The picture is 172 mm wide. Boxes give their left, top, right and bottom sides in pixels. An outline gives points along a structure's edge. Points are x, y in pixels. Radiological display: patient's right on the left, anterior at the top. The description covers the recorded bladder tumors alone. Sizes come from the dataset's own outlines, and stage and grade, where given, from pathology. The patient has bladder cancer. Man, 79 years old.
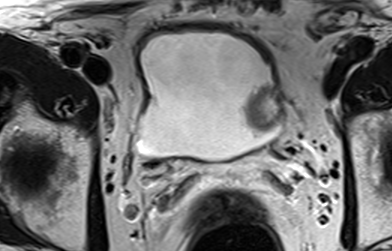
Pelvic MRI, T2-weighted axial section, cropped.
Two tumor areas are recorded; sizes are in this plane. Area 1: 2.3 x 2.1 cm on the patient's left. Area 2: 5 x 3 mm to the patient's right of the midline.
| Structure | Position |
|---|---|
| tumor area 1 | box left=238, top=81, right=285, bottom=131 |
| tumor area 2 | box left=151, top=94, right=159, bottom=104 |
Each is recorded as non-muscle-invasive (pTa), low grade.